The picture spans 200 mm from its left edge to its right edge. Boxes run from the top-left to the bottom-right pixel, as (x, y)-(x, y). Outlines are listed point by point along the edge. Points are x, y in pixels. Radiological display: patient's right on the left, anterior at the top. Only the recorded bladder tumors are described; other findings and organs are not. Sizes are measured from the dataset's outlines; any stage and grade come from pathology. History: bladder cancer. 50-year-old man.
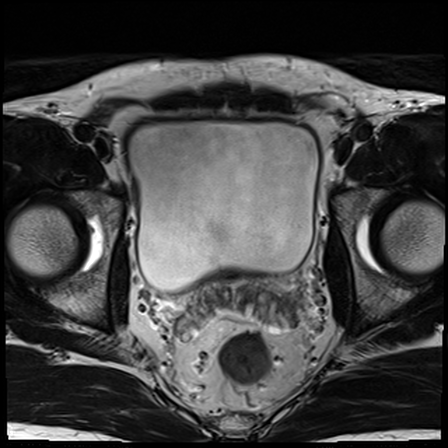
MRI of the bladder, axial T2-weighted image, full field of view.
A tumor measures 5 x 4 mm in this plane. This slice lies below its largest section.
[{"name": "tumor", "at": "box (209, 256)-(219, 264)"}]